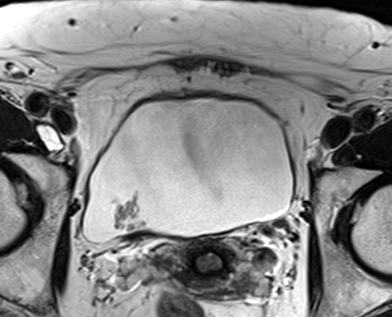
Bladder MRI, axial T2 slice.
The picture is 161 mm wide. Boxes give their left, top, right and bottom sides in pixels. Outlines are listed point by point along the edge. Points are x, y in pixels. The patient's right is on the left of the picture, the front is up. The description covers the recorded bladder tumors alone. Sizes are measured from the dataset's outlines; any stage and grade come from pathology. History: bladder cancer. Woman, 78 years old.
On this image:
- Bladder tumor: box left=111, top=190, right=145, bottom=230
A bladder tumor is seen on the patient's right; it measures 19 x 17 mm on this slice. Its largest section is on another slice.